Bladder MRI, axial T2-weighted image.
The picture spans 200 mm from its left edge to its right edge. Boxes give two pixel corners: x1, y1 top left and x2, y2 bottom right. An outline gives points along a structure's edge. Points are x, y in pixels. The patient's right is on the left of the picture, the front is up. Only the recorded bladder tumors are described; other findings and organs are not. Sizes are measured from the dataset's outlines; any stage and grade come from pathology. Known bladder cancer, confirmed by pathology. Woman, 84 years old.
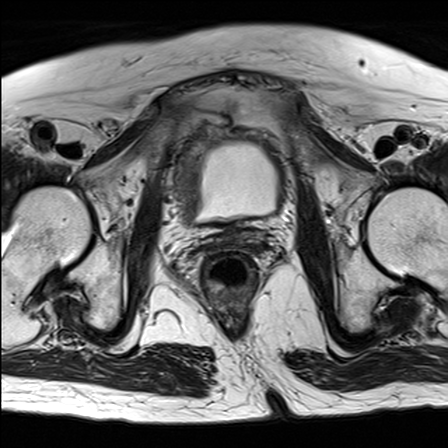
Findings: There is a tumor, 3.2 x 1.3 cm on this image. This slice lies below its largest section.
On this image:
- Tumor: box x1=185 y1=155 x2=209 y2=223